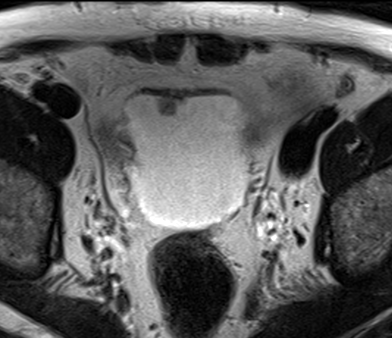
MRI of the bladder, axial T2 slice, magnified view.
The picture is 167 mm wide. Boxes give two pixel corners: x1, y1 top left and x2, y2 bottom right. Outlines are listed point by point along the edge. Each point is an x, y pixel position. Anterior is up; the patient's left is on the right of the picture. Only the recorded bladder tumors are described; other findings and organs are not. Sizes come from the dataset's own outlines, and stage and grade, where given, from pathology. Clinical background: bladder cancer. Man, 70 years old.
There is a bladder mass, 14 x 11 mm on this image.
Bladder mass: box x1=157 y1=97 x2=186 y2=117.
Recorded pathology: non-muscle-invasive, Ta.